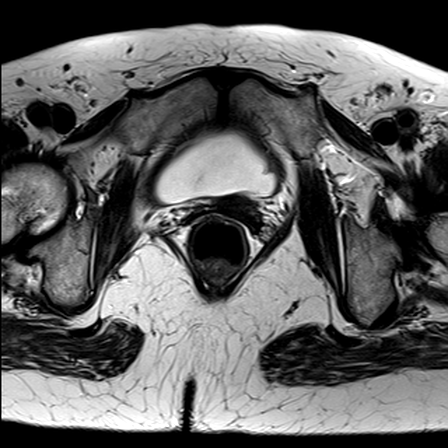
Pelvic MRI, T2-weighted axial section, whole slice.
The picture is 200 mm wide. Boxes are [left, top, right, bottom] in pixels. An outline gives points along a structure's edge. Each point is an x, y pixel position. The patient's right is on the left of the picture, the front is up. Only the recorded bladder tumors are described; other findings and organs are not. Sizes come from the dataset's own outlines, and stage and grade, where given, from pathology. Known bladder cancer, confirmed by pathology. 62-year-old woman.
There is a bladder mass to the patient's left of the midline, 7 x 5 mm on this image.
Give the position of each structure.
Bladder mass: box [260, 161, 272, 175].
Pathology recorded a high-grade, non-muscle-invasive tumor (pT1).